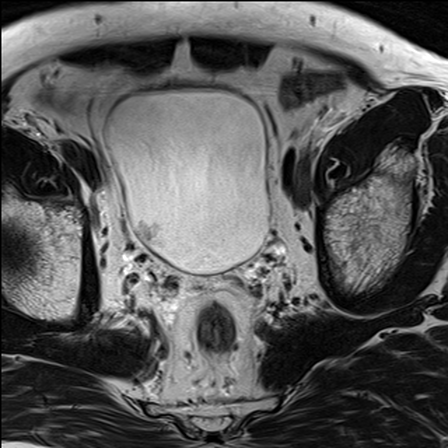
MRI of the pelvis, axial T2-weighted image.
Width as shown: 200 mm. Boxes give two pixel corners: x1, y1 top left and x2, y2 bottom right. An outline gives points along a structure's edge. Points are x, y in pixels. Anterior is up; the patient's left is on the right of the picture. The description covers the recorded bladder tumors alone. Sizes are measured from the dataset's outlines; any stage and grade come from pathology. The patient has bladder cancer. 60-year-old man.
Findings: A mass to the patient's right of the midline measures 13 x 11 mm in this plane. Its largest section is on another slice.
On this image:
- Mass: box x1=136 y1=220 x2=161 y2=244